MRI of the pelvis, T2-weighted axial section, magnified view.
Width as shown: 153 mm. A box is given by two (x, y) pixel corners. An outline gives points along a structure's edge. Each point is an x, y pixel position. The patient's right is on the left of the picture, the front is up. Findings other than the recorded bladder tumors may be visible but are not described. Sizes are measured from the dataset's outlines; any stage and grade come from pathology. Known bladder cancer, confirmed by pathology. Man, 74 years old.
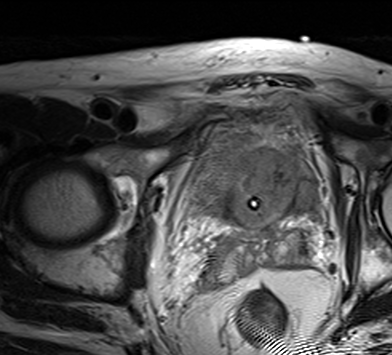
Findings: There is a tumor, 35 x 21 mm on this image.
Positions:
- Tumor: outline (270, 150) (282, 150) (313, 179) (315, 197) (310, 206) (297, 206) (285, 197) (278, 202) (243, 187) (238, 157)
Pathology: muscle-invasive bladder cancer, pT4, high grade.